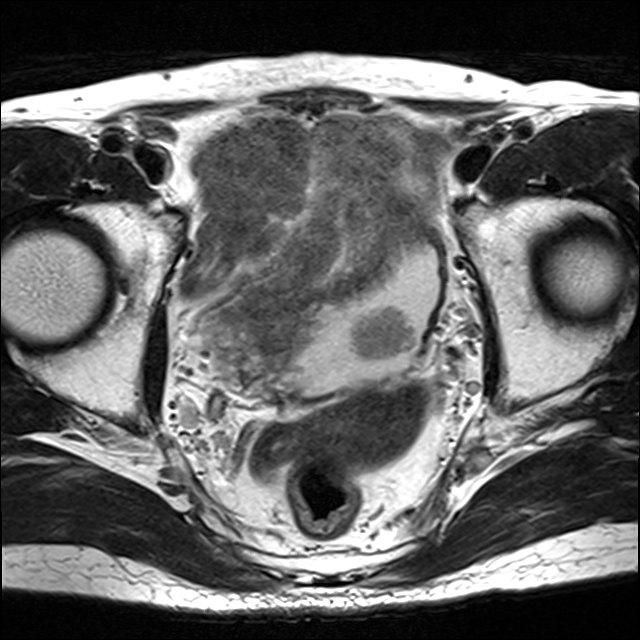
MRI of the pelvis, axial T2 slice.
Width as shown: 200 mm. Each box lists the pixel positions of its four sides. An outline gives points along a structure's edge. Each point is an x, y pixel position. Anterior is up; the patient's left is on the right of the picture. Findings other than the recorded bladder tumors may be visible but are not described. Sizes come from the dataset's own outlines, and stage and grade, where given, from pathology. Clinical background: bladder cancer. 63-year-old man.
There is a bladder tumor to the patient's left of the midline, 22 x 20 mm on this image.
The bladder tumor occupies outline (392, 303) (412, 330) (416, 339) (415, 347) (391, 358) (355, 356) (350, 340) (355, 315).
Pathology: non-muscle-invasive bladder cancer, pTa, low grade.